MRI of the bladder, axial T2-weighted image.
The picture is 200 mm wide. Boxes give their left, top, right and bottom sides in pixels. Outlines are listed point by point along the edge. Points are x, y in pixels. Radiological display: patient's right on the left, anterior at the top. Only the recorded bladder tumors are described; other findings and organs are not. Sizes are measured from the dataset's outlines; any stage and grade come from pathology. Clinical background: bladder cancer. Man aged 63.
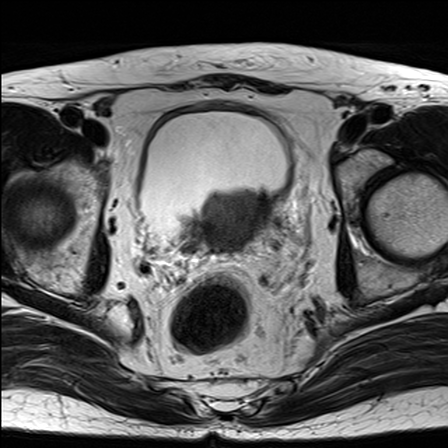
A bladder mass is seen; it measures 57 x 33 mm on this slice.
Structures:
- Bladder mass: outline (262, 182) (269, 191) (283, 188) (272, 212) (279, 216) (283, 234) (275, 226) (268, 226) (238, 251) (206, 254) (200, 258) (203, 249) (188, 254) (168, 242) (181, 224) (175, 214) (191, 216) (192, 207) (198, 212) (207, 189) (259, 188)
Recorded pathology: muscle-invasive, T2.